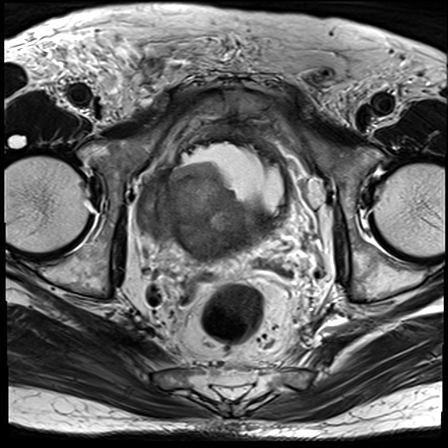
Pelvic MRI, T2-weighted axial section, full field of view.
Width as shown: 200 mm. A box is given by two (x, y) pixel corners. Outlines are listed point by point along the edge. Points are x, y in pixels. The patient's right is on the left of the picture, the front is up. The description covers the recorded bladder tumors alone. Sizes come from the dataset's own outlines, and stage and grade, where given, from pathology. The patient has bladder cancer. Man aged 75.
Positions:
- Tumor: outline (203, 161) (230, 174) (227, 188) (238, 202) (259, 191) (273, 221) (251, 245) (241, 245) (220, 259) (198, 258) (175, 235) (157, 242) (136, 223) (139, 193) (153, 178) (163, 184) (179, 167)
A tumor measures 6.2 x 4.4 cm in this plane.
On pathology this was muscle-invasive (T2, invading muscle) and high grade.